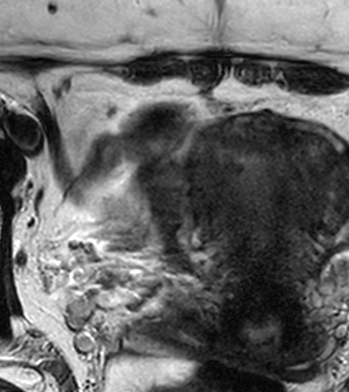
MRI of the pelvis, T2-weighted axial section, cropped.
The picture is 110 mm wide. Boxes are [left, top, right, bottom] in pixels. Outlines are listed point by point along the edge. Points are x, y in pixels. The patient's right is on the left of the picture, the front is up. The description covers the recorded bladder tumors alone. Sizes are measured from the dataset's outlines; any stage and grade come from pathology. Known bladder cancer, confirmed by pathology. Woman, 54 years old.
Tumor: outline 106,195 124,195 147,222 147,245 144,248 111,247 85,232 106,214.
A tumor is seen on the patient's right; it measures 21 x 18 mm on this slice. Its largest section is on another slice.